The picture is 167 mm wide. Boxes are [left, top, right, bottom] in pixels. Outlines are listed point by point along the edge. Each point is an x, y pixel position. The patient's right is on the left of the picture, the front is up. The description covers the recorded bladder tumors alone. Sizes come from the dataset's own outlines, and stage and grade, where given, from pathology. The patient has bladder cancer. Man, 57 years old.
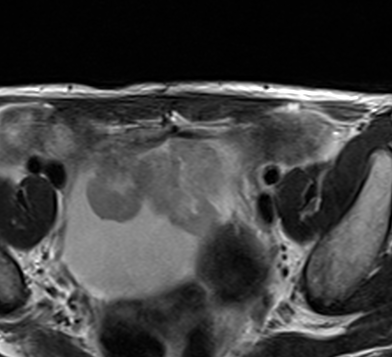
Pelvic MRI, T2-weighted axial section, cropped.
Two tumor areas are recorded; sizes are in this plane. Area 1: 4.7 x 4.1 cm, larger on other slices. Area 2: 3.1 x 2.7 cm to the patient's right of the midline.
[{"name": "tumor area 1", "at": "outline 173,134 205,140 226,161 228,182 221,191 210,194 221,208 217,228 210,237 198,235 170,217 155,214 150,198 134,185 141,163 154,150 163,148"}, {"name": "tumor area 2", "at": "outline 113,154 129,154 136,157 138,177 143,185 141,212 120,222 103,219 96,214 90,208 85,192 97,163"}]
Each is recorded as muscle-invasive (pT2), low grade.